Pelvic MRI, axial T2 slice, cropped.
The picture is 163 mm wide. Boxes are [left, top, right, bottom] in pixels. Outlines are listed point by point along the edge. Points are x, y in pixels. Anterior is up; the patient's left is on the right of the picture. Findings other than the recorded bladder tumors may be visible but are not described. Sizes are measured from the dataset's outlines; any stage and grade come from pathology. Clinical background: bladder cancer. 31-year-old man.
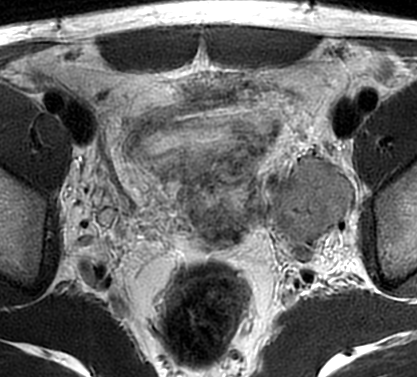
There is a bladder tumor, 5.2 x 4.7 cm on this image.
Bladder tumor: outline 238,121 254,121 265,136 259,159 262,215 236,241 204,244 177,198 177,189 184,184 161,177 156,159 186,146 216,142.
Pathology recorded a high-grade, muscle-invasive tumor (pT4).